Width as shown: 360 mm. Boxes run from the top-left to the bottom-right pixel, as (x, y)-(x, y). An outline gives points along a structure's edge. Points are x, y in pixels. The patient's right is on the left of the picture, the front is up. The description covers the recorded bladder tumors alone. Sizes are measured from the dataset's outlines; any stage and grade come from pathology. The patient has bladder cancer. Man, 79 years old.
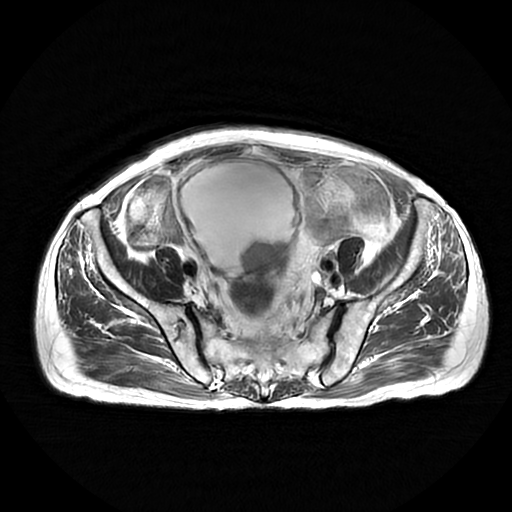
Pelvic MRI, axial T2-weighted image, whole slice.
There is a tumor, 35 x 29 mm on this image.
[{"name": "tumor", "at": "outline (252, 243) (266, 243) (270, 246) (274, 243) (284, 244) (286, 247) (281, 256) (286, 256) (287, 269) (285, 273) (270, 268) (265, 270) (260, 277) (257, 277) (258, 268) (245, 271) (241, 264) (241, 254)"}]
Pathology: muscle-invasive bladder cancer, pT2, high grade.